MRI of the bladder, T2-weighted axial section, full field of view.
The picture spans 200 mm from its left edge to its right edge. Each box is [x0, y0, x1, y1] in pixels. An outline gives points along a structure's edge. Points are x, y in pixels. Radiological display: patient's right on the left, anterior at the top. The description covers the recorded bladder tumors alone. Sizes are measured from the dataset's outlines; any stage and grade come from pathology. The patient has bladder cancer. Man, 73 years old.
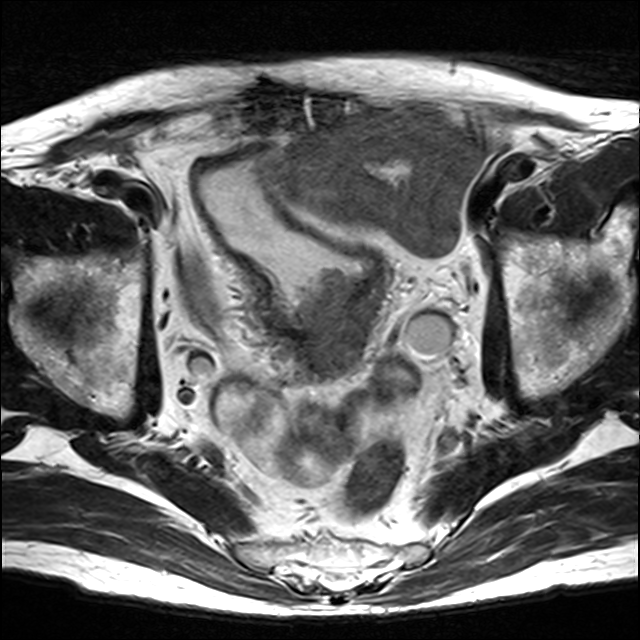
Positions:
- Bladder mass: outline 319,270 365,272 384,284 360,355 347,368 332,373 315,373 306,364 296,311 296,299
A bladder mass measures 3.6 x 2.8 cm in this plane.
Recorded pathology: muscle-invasive, T3.